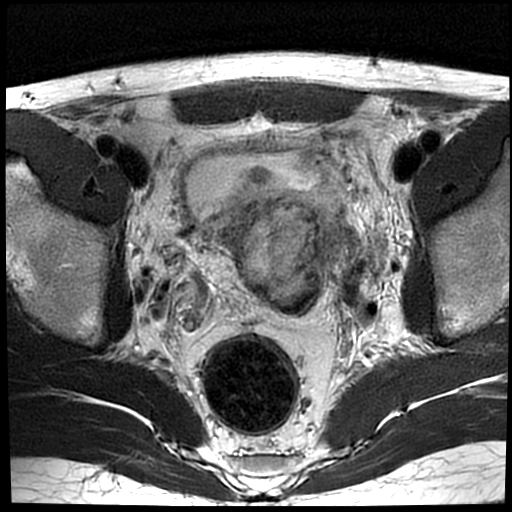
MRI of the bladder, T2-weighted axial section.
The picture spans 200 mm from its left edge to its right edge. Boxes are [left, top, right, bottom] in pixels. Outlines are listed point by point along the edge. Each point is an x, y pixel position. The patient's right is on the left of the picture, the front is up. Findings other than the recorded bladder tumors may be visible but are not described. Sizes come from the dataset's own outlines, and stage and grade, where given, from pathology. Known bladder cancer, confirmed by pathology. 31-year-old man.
Findings: A bladder tumor measures 6.2 x 6.0 cm in this plane.
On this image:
- Bladder tumor: outline 255,164 279,173 292,189 332,180 343,194 342,244 317,299 295,316 263,306 243,289 235,261 196,233 197,222 217,213 239,173
Recorded pathology: muscle-invasive, T4.